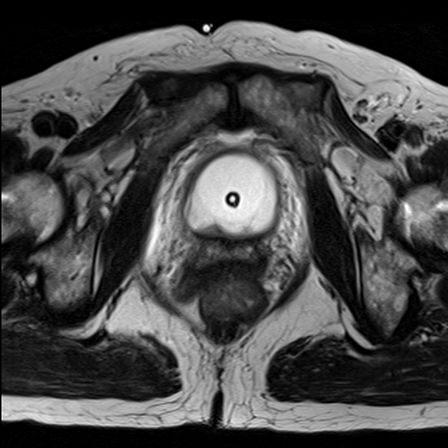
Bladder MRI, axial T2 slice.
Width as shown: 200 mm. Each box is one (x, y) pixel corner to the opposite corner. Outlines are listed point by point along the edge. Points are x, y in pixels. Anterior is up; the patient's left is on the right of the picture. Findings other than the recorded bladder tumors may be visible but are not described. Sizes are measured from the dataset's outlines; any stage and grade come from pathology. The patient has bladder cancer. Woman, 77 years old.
There is a bladder mass, 2.5 x 0.8 cm on this image. Its largest section is on another slice.
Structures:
- Bladder mass: outline 212,221 216,221 220,226 224,226 230,230 240,230 242,226 251,226 251,237 249,238 209,237 205,233 196,233 196,227 200,227